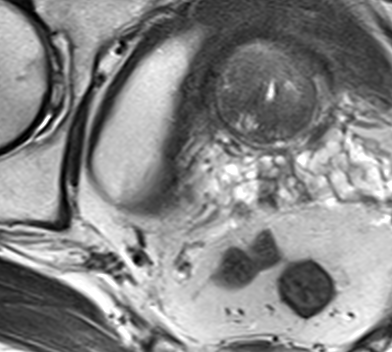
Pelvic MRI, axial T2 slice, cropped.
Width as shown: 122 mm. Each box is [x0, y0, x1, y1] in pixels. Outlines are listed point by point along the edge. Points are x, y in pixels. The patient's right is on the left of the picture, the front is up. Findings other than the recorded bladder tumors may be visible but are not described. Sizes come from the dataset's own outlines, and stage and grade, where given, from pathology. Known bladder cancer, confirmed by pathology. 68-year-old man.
The bladder tumor occupies outline 151,163 159,163 161,167 159,187 139,205 119,205 119,187 125,179.
There is a bladder tumor on the patient's right, 19 x 10 mm on this image. It is larger on other slices.